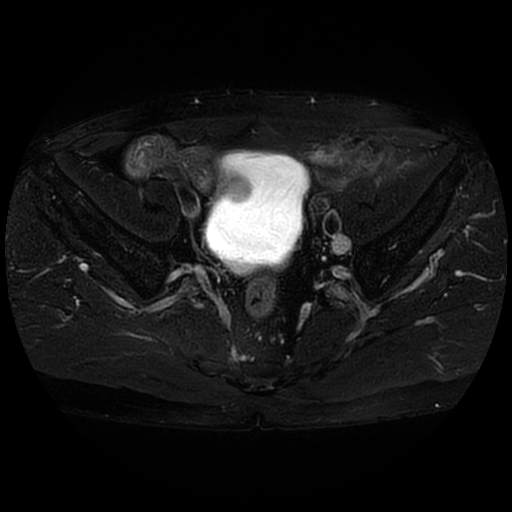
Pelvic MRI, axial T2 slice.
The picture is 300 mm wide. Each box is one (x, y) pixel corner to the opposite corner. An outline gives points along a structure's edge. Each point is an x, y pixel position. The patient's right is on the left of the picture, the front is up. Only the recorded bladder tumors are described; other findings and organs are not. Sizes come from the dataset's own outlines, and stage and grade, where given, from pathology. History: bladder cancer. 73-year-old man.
Bladder tumor: outline 220,156 222,158 222,164 225,173 228,175 230,170 233,170 241,178 247,179 250,183 250,187 255,192 253,196 245,197 235,203 232,202 231,194 225,194 219,197 219,192 217,188 218,173 215,166 215,161.
A bladder tumor measures 31 x 20 mm in this plane.
Recorded pathology: non-muscle-invasive, T1.